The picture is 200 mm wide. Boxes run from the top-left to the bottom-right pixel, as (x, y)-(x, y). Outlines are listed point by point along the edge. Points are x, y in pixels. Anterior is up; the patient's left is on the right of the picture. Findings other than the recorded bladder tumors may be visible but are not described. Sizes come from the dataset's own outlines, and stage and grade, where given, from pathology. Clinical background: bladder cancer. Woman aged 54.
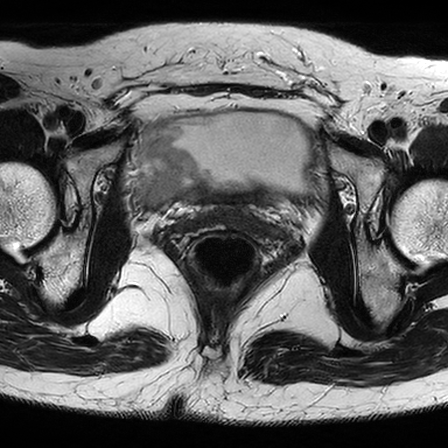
MRI of the pelvis, axial T2-weighted image, whole slice.
A tumor is seen on the patient's right; it measures 3.9 x 3.3 cm on this slice.
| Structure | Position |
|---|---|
| tumor | outline (174, 125) (181, 127) (182, 134) (172, 146) (198, 161) (200, 175) (196, 180) (189, 176) (186, 179) (177, 193) (169, 198) (154, 204) (145, 204) (139, 196) (139, 179) (153, 167) (153, 163) (149, 155) (132, 158) (132, 149) (144, 132) |
Pathology result: pT2, invading muscle; high grade.